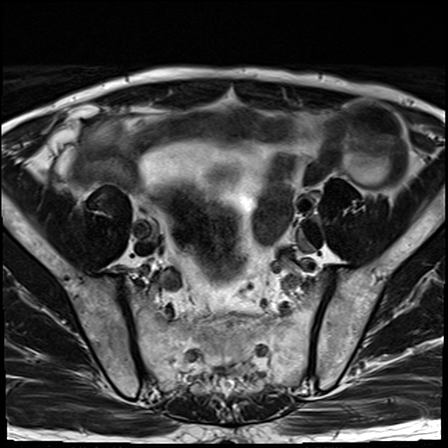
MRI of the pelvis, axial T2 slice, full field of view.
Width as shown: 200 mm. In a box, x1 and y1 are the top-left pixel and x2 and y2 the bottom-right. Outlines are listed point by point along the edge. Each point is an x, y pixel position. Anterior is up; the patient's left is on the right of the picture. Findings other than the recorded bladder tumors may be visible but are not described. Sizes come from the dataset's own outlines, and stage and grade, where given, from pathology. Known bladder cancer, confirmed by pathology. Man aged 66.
The bladder tumor lies at outline 227,161 240,161 245,175 241,177 234,188 220,192 210,191 203,171 213,163.
A bladder tumor is seen; it measures 1.9 x 1.6 cm on this slice.
Pathology recorded a high-grade, non-muscle-invasive tumor (pTa).